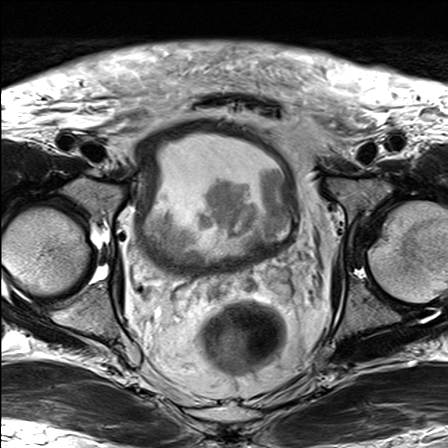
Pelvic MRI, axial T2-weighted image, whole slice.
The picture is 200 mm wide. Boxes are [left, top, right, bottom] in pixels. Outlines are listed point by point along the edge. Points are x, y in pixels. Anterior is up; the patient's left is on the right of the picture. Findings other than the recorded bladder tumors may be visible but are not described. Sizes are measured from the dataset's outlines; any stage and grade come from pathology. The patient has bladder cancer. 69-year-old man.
There are two recorded tumor areas on this image, sized in this plane. Area 1: 6.7 x 3.8 cm. Area 2: 5 x 4 mm to the patient's right of the midline.
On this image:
- Tumor area 1: outline 262,167 280,171 287,185 289,224 277,241 217,261 213,254 202,265 186,266 165,256 149,238 144,223 158,207 170,207 179,221 198,231 195,214 206,209 203,192 217,177 249,184 252,202 263,213 258,175
- Tumor area 2: box [160, 193, 168, 201]
Pathology result: pTa, non-invasive papillary carcinoma; low grade.